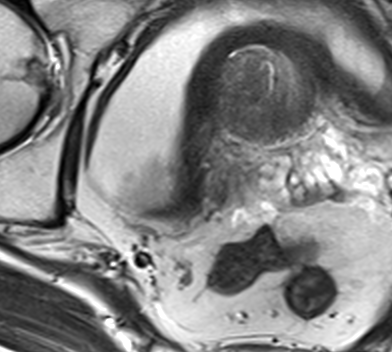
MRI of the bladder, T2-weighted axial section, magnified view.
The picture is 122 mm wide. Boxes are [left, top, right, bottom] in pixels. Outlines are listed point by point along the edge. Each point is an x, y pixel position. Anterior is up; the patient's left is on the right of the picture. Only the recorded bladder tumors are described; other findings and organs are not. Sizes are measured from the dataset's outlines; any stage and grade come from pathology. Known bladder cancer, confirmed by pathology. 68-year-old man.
There is a tumor to the patient's right of the midline, 2.3 x 1.7 cm on this image.
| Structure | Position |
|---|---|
| tumor | outline 153,155 167,159 175,167 171,201 155,211 129,211 113,205 115,189 129,167 |
Pathology result: pTa, non-invasive papillary carcinoma; low grade.